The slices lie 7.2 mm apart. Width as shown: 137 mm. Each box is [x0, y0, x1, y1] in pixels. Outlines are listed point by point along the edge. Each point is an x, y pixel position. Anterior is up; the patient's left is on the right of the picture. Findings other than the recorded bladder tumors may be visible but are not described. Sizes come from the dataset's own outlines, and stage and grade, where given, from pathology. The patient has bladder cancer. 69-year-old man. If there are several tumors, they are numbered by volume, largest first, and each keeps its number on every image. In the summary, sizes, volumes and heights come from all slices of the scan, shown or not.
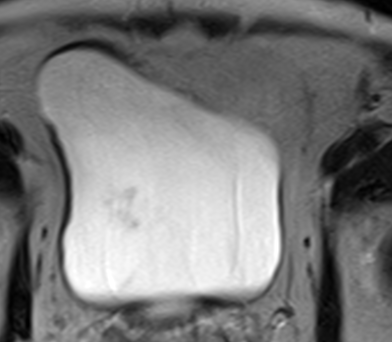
MRI of the pelvis: 4 axial T2-weighted images, ordered from cranial to caudal.
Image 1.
The slice passes just above the recorded tumor.
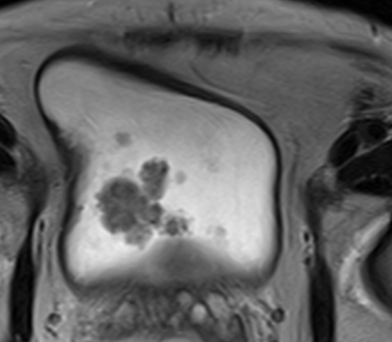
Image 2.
A tumor measures 3.7 x 3.2 cm in this plane. It is larger on other slices. Position: tumor box [99, 157, 193, 245].
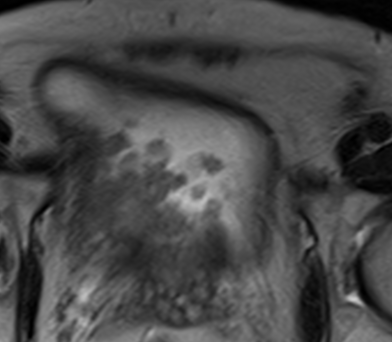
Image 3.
A tumor is seen; it measures 5.6 x 4.7 cm on this slice. Position: tumor box [81, 131, 225, 245].
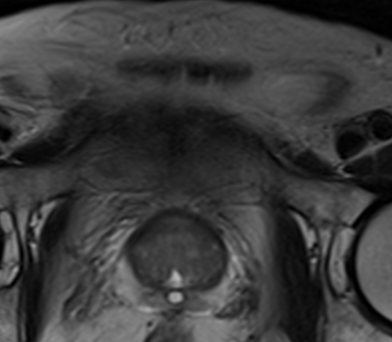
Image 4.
This image lies below the recorded tumor.
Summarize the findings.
- A single bladder tumor is recorded.
- The tumor: 5.6 x 4.7 x 1.4 cm, about 14 mL; largest cross-section at or near image 3.
- Pathology recorded a high-grade, non-muscle-invasive tumor (pT1).